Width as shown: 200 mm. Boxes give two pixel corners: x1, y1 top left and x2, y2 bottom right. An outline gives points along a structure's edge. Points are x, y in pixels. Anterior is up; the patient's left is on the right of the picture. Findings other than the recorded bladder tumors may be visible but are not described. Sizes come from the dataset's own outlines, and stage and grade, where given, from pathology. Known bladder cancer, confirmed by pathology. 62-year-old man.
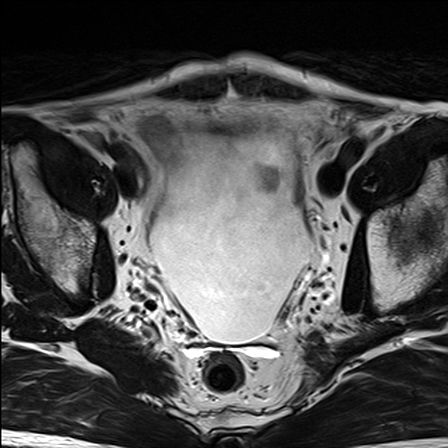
MRI of the bladder, axial T2 slice, full field of view.
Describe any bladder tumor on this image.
A bladder tumor is seen on the patient's left; it measures 1.9 x 1.6 cm on this slice.
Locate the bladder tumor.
Outline 255,160 273,164 283,172 276,193 262,193 254,189 252,161.
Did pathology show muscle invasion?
Pathology: muscle-invasive bladder cancer, pT2, high grade.